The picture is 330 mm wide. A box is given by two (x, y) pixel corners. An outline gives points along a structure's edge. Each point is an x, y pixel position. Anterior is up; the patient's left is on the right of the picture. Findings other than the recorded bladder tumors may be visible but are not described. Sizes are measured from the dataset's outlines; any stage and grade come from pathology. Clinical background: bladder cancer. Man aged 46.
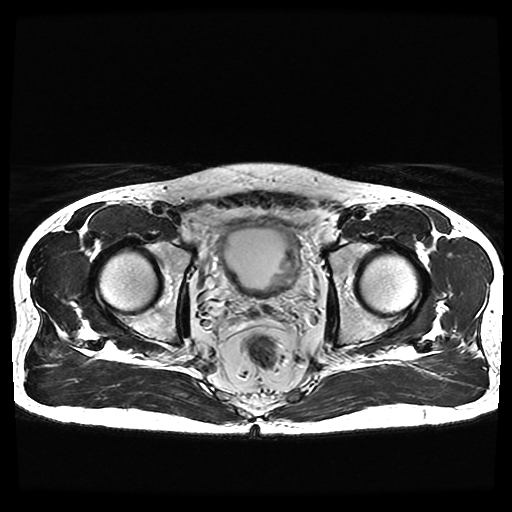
Bladder MRI, T2-weighted axial section.
A bladder tumor is seen on the patient's left; it measures 3.4 x 1.4 cm on this slice.
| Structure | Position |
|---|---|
| bladder tumor | outline (289, 247) (292, 248) (296, 254) (296, 267) (289, 283) (280, 290) (264, 292) (264, 286) (273, 273) (278, 271) (278, 264) |
Pathology: muscle-invasive bladder cancer, pT4, high grade.